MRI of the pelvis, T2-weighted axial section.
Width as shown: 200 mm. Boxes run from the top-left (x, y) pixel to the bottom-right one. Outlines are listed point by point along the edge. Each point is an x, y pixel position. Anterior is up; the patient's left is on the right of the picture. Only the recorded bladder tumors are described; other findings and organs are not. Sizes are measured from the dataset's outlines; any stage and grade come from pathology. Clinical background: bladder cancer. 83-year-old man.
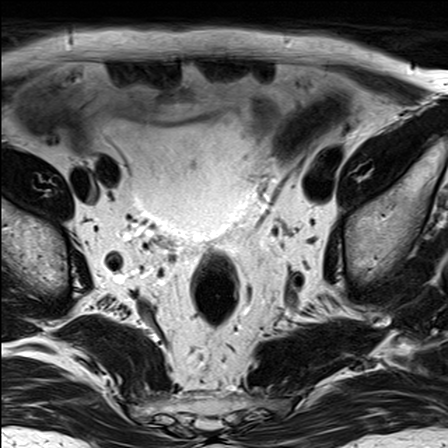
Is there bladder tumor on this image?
There is a bladder tumor, 6 x 4 mm on this image. It is larger on other slices.
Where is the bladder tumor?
Box (188, 158) to (195, 170).